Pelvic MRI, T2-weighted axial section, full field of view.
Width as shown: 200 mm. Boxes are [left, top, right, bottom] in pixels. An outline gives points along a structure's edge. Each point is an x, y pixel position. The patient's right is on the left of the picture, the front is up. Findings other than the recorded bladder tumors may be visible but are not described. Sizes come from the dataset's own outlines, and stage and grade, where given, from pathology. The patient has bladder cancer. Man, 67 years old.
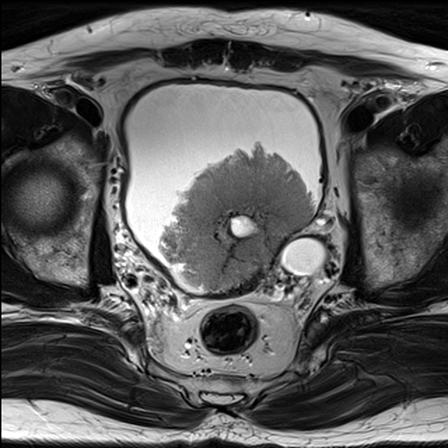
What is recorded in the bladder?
A mass measures 73 x 61 mm in this plane.
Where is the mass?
Box [160, 140, 314, 294].
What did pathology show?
Recorded pathology: muscle-invasive, T4.